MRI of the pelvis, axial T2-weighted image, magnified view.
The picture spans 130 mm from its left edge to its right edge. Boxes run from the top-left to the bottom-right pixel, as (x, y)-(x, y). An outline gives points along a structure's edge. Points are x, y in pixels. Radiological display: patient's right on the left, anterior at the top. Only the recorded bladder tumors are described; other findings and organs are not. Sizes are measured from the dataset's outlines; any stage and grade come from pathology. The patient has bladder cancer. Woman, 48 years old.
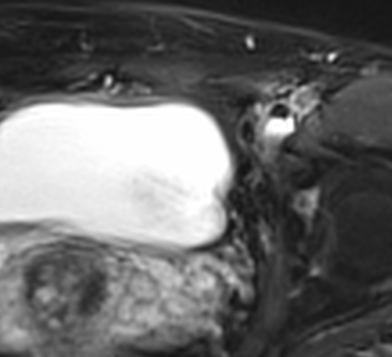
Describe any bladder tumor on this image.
There is a bladder tumor on the patient's left, 30 x 20 mm on this image.
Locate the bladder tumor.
Outline (130, 170) (155, 170) (180, 180) (188, 188) (195, 223) (184, 234) (163, 234) (134, 216) (123, 198) (123, 177).
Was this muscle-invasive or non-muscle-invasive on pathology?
Pathology result: pT2, invading muscle; high grade.